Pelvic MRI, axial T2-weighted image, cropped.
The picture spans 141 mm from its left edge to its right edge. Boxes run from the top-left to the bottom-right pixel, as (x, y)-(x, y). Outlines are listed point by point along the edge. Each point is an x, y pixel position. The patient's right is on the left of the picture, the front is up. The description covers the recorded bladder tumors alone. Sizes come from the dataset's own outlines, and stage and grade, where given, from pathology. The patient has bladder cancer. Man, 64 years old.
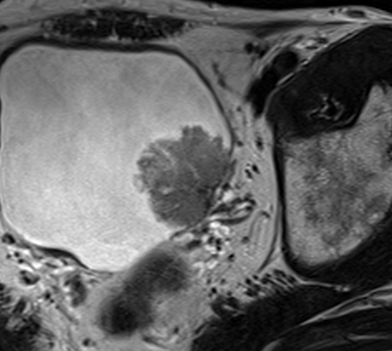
There is a bladder mass on the patient's left, 4.1 x 3.3 cm on this image.
[{"name": "bladder mass", "at": "outline (181, 124) (200, 125) (212, 136) (221, 131) (226, 157) (198, 218) (174, 226) (153, 221) (148, 198) (131, 188) (131, 174) (139, 146) (153, 136) (176, 138)"}]
Pathology: non-muscle-invasive bladder cancer, pTa, low grade.